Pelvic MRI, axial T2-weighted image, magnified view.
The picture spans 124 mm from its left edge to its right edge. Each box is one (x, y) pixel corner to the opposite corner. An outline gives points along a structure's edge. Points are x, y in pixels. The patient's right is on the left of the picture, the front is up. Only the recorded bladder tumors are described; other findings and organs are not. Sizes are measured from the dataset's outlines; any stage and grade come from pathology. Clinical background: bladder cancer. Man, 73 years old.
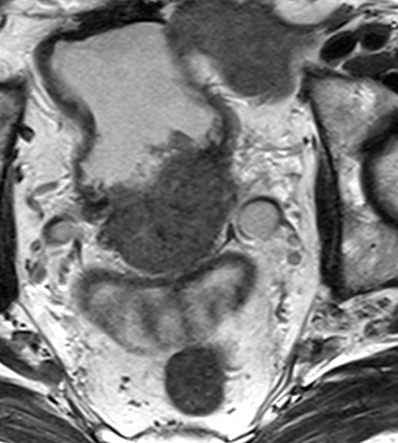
[{"name": "bladder mass", "at": "outline 177,128 221,160 228,213 196,265 149,271 102,247 100,226 108,209 95,202 95,195 115,180 148,172 162,156 147,153 144,144 161,141"}]
There is a bladder mass, 4.6 x 4.1 cm on this image.
Recorded pathology: muscle-invasive, T3.